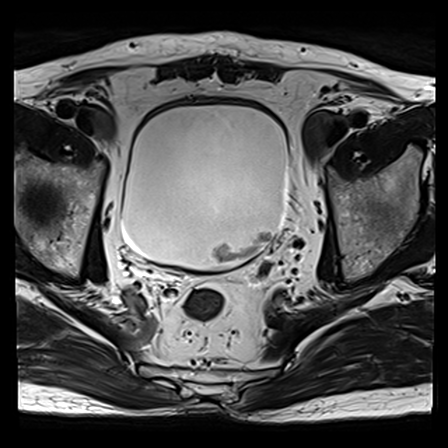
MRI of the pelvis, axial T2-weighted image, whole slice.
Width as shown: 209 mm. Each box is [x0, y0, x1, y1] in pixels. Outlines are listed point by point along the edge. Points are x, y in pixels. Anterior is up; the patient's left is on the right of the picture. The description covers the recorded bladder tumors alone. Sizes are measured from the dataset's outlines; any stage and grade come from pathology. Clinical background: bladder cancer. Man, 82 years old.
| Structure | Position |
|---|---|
| mass | outline 265,231 273,234 270,240 256,252 244,259 217,265 216,259 210,256 212,248 223,241 233,247 233,252 237,252 240,248 249,247 258,238 258,235 |
A mass measures 32 x 12 mm in this plane.
Pathology: non-muscle-invasive bladder cancer, pTa, low grade.